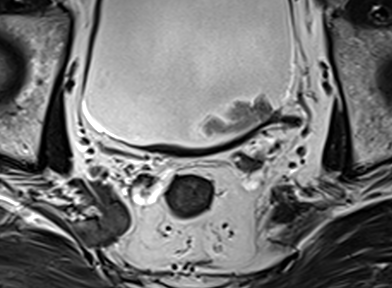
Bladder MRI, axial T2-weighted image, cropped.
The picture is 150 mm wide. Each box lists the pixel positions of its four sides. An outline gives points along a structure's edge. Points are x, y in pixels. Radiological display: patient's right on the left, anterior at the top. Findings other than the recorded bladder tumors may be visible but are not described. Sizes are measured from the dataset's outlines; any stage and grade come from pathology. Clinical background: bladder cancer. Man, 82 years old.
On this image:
- Bladder tumor: box left=200, top=91, right=273, bottom=138
A bladder tumor measures 30 x 13 mm in this plane.
Pathology result: pTa, non-invasive papillary carcinoma; low grade.